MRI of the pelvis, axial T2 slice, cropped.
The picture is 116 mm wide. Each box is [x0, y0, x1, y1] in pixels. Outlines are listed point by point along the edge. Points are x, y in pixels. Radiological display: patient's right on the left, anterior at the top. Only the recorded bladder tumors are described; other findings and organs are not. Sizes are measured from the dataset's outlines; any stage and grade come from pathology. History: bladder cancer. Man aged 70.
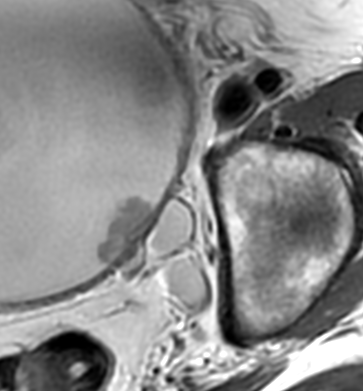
[{"name": "mass", "at": "outline 138,197 151,202 157,210 151,230 135,235 126,244 129,248 115,259 102,259 96,248 107,239 107,232 126,204"}]
A mass to the patient's left of the midline measures 25 x 12 mm in this plane.
Pathology: non-muscle-invasive bladder cancer, pT1, high grade.